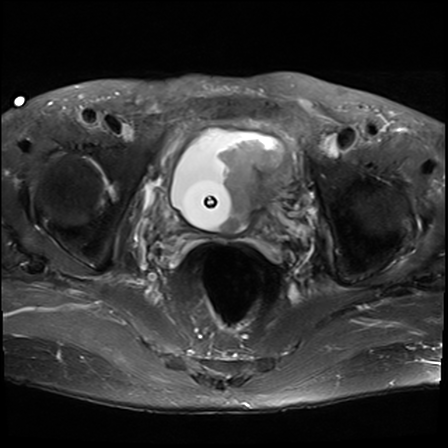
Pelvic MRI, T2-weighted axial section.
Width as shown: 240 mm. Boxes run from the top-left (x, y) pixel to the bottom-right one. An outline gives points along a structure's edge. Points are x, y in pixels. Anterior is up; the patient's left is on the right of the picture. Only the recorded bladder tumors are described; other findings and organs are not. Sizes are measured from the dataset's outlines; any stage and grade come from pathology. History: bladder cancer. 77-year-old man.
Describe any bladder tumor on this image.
A bladder mass is seen; it measures 59 x 35 mm on this slice.
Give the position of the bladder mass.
Outline 249,139 261,142 266,149 272,149 275,140 280,140 283,157 255,202 252,221 238,231 224,233 219,227 227,219 231,199 226,189 226,165 221,150.
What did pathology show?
Recorded pathology: muscle-invasive, T4.